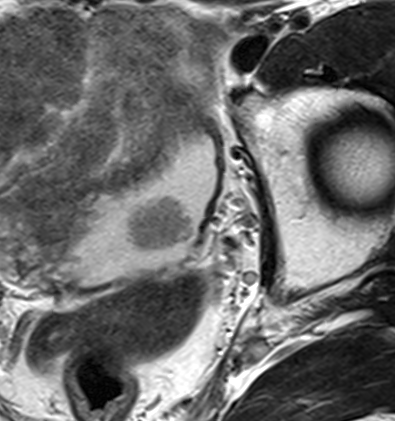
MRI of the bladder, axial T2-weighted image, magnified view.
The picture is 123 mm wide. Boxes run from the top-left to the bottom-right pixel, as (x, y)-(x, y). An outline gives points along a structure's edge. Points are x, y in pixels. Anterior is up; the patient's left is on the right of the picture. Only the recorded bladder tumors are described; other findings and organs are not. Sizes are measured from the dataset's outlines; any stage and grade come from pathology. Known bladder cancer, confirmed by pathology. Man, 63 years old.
There is a bladder tumor to the patient's left of the midline, 2.2 x 2.0 cm on this image.
Positions:
- Bladder tumor: outline (169, 193) (189, 220) (193, 229) (192, 237) (168, 248) (132, 246) (127, 230) (132, 205)
On pathology this was non-muscle-invasive (Ta, non-invasive papillary carcinoma) and low grade.